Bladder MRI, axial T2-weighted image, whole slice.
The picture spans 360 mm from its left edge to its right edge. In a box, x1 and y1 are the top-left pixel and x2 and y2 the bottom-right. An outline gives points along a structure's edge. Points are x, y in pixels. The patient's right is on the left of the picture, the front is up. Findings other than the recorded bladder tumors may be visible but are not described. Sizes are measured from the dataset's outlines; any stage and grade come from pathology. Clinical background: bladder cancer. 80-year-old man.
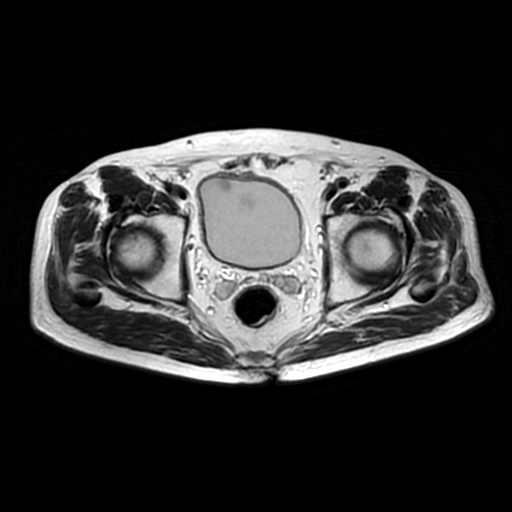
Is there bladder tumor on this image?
There are two recorded tumor areas on this image, sized in this plane. Area 1: 18 x 14 mm, largest section on another slice. Area 2: 12 x 9 mm on the patient's right.
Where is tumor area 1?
Box x1=238 y1=192 x2=256 y2=209.
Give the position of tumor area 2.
Box x1=216 y1=179 x2=232 y2=191.
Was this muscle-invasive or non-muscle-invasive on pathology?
Each is recorded as non-muscle-invasive (pT1), high grade.